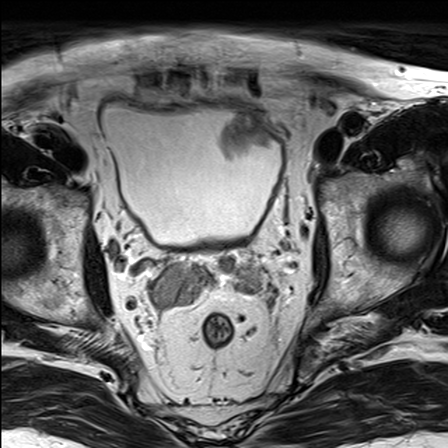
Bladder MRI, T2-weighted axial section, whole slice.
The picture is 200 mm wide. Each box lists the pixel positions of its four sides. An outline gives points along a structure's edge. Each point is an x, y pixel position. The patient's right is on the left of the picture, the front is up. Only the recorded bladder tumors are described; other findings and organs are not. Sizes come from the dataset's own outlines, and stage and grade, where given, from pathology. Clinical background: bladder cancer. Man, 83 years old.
A bladder mass is seen; it measures 25 x 22 mm on this slice.
The bladder mass occupies box left=217, top=111, right=271, bottom=160.